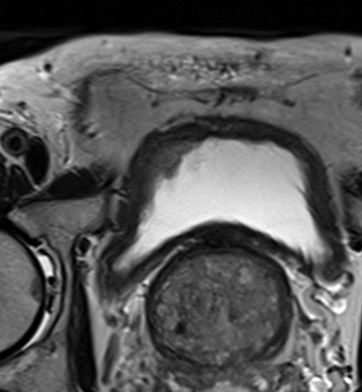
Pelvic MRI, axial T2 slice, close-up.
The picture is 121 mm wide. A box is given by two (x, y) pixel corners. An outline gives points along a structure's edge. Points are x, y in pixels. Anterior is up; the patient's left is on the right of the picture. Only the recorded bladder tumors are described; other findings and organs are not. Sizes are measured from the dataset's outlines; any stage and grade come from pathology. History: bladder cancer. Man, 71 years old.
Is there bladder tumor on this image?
A bladder tumor measures 35 x 11 mm in this plane.
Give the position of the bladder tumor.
Outline (199, 138) (201, 138) (201, 146) (197, 150) (187, 150) (181, 154) (183, 161) (177, 165) (177, 177) (163, 177) (159, 181) (159, 185) (156, 187) (152, 195) (150, 216) (142, 222) (140, 197) (148, 189) (146, 181) (150, 175) (152, 161) (169, 144).
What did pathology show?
Pathology recorded a low-grade, non-muscle-invasive tumor (pTa).